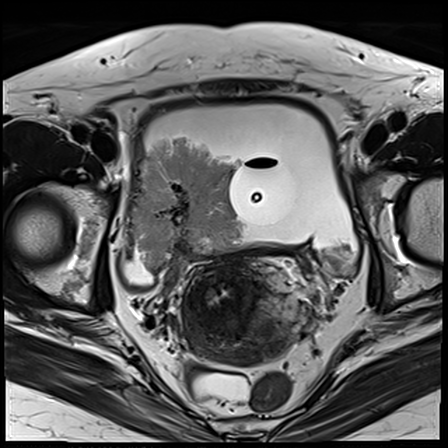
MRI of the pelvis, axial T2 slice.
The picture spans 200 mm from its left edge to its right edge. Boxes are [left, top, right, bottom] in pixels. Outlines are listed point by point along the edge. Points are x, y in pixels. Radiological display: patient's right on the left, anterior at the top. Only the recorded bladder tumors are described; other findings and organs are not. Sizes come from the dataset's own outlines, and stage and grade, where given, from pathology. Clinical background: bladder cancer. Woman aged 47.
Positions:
- Tumor area 1: box [129, 136, 245, 275]
- Tumor area 2: box [319, 239, 356, 276]
There are two recorded tumor areas on this image, sized in this plane. Area 1: 66 x 61 mm on the patient's right. Area 2: 19 x 16 mm to the patient's left of the midline.
On pathology this was non-muscle-invasive (Ta, non-invasive papillary carcinoma) and low grade.